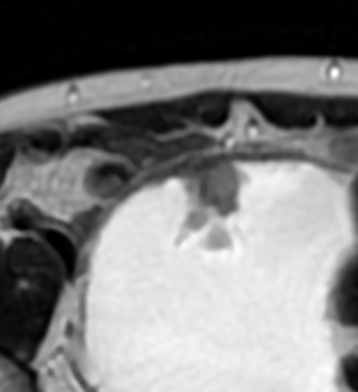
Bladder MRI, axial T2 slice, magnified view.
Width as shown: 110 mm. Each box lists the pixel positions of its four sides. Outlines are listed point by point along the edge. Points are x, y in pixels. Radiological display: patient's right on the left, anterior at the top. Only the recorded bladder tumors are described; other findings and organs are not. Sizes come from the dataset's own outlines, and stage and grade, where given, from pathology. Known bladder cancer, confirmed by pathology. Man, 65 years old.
Three tumor areas are recorded; sizes are in this plane. Area 1: 1.9 x 1.6 cm, largest section on another slice. Area 2: 1.4 x 0.6 cm to the patient's right of the midline. Area 3: 9 x 8 mm.
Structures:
- Tumor area 1: box left=187, top=160, right=248, bottom=211
- Tumor area 2: outline (194, 210) (206, 210) (201, 226) (190, 226) (185, 238) (181, 242) (176, 242) (178, 229)
- Tumor area 3: box left=205, top=223, right=234, bottom=248